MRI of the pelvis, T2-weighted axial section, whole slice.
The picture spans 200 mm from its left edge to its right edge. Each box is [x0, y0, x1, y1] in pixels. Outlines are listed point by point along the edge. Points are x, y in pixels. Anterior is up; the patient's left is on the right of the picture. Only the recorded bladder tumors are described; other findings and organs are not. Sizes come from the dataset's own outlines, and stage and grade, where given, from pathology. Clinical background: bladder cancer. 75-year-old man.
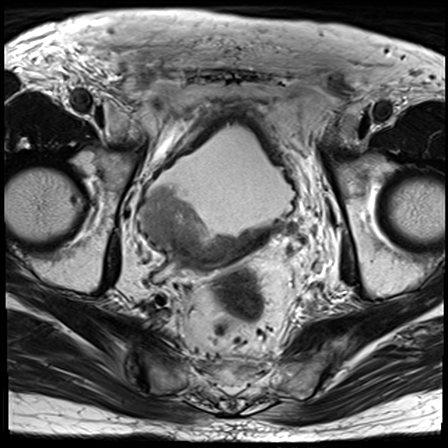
Mass: outline 160,184 175,184 177,191 172,193 193,207 209,227 212,237 230,234 237,238 238,230 276,220 282,221 283,230 275,231 245,254 231,256 221,265 196,265 184,256 157,248 135,226 136,214.
There is a mass, 6.7 x 3.7 cm on this image.
On pathology this was muscle-invasive (T2, invading muscle) and high grade.